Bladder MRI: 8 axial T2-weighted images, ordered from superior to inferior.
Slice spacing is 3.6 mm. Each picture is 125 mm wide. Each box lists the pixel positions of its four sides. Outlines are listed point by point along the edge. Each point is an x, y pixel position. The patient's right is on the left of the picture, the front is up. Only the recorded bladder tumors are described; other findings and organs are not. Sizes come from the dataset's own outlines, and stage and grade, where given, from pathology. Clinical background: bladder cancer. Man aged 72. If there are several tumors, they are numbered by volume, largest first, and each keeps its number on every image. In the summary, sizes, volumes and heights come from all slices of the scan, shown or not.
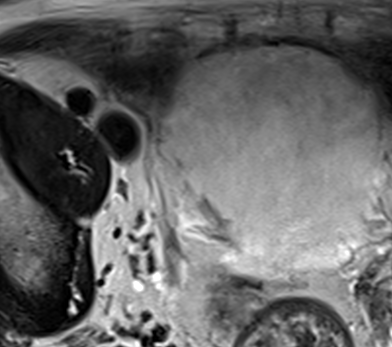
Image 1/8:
This image lies above the recorded tumor.
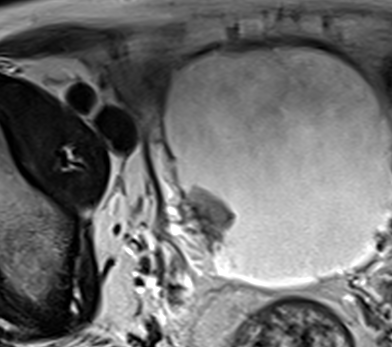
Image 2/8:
A bladder tumor is seen to the patient's right of the midline; it measures 24 x 15 mm on this slice. Position: bladder tumor box left=186, top=184, right=238, bottom=255.
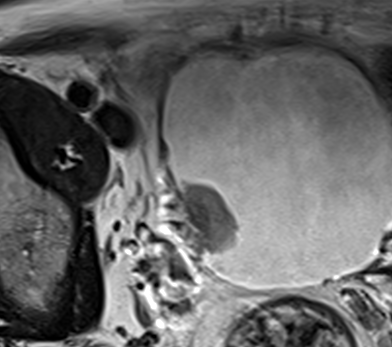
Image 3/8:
A bladder tumor on the patient's right measures 28 x 17 mm in this plane. Position: bladder tumor box left=178, top=178, right=240, bottom=253.
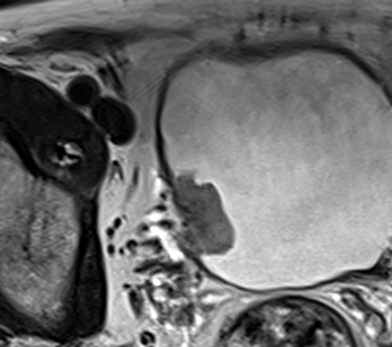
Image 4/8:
There is a bladder tumor to the patient's right of the midline, 31 x 20 mm on this image. Position: bladder tumor box left=174, top=168, right=236, bottom=257.
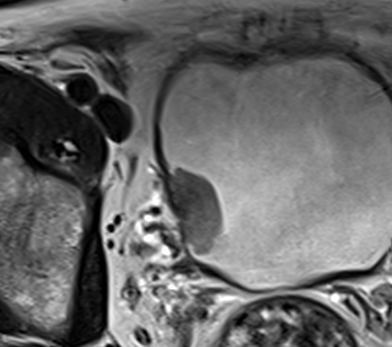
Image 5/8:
There is a bladder tumor on the patient's right, 30 x 16 mm on this image. Position: bladder tumor box left=168, top=166, right=224, bottom=255.
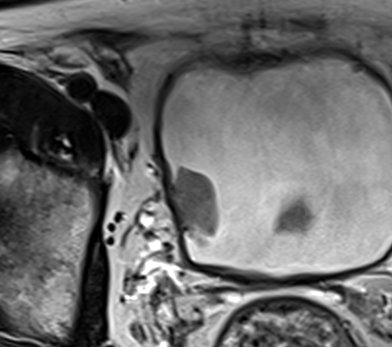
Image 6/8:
A bladder tumor is seen to the patient's right of the midline; it measures 28 x 15 mm on this slice. Position: bladder tumor box left=170, top=166, right=218, bottom=247.
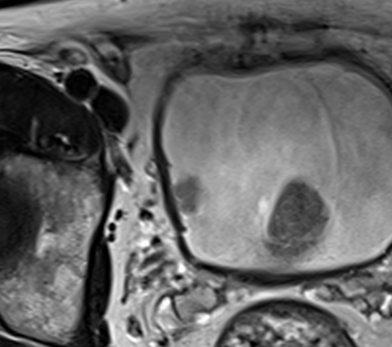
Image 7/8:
A bladder tumor on the patient's right measures 13 x 12 mm in this plane. This slice lies below its largest section. Position: bladder tumor box left=170, top=176, right=202, bottom=212.
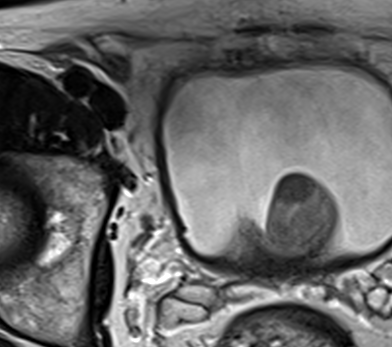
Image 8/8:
The slice passes just below the recorded tumor.
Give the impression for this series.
A single bladder tumor is recorded. The tumor: 31 x 20 x 22 mm to the patient's right of the midline, about 6 mL; largest cross-section at or near image 4. On pathology this was non-muscle-invasive (T1, invading subepithelial connective tissue) and high grade.